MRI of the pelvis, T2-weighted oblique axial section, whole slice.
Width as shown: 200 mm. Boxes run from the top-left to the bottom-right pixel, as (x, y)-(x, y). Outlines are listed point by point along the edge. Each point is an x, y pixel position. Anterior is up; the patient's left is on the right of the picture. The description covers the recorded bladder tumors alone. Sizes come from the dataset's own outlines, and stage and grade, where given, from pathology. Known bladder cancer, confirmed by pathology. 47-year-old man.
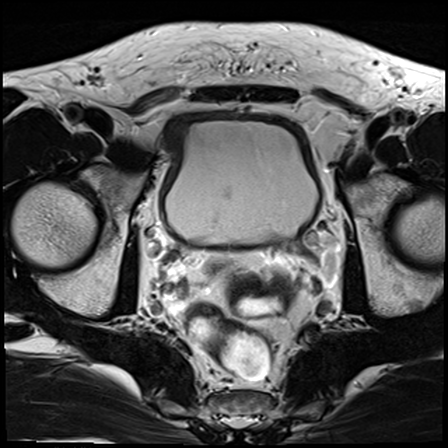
Findings: There is a mass, 8 x 6 mm on this image. This slice lies above its largest section.
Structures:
- Mass: box (221, 183)-(233, 199)